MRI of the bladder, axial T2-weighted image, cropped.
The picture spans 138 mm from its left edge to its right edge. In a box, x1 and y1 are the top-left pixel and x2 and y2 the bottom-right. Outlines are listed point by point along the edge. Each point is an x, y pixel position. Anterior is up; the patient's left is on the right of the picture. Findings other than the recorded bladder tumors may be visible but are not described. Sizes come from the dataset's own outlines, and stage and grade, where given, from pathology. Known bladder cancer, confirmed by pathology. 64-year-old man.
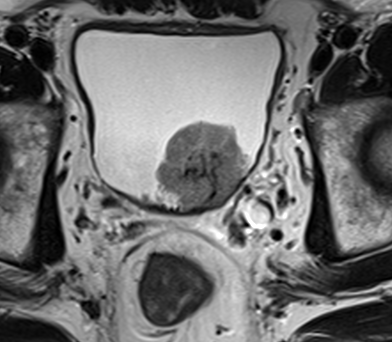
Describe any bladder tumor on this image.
There are two recorded tumor areas on this image, sized in this plane. Area 1: 37 x 31 mm. Area 2: 9 x 4 mm.
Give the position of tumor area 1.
Box x1=156 y1=121 x2=251 y2=210.
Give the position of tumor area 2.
Outline 142,192 147,192 147,195 149,197 153,197 155,195 158,195 163,201 160,204 158,202 156,202 156,197 155,195 153,197 153,199 151,199 149,201 140,201 140,197 142,195.
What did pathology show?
On pathology this was non-muscle-invasive (Ta, non-invasive papillary carcinoma) and high grade.